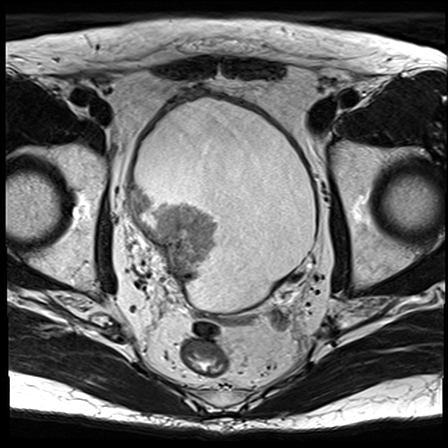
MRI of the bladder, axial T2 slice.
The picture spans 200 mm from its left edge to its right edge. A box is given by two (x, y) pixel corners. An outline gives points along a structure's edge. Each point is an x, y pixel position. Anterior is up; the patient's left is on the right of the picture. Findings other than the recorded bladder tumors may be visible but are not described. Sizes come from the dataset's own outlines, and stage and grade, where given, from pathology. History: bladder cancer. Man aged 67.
A bladder tumor to the patient's right of the midline measures 5.2 x 3.3 cm in this plane.
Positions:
- Bladder tumor: outline (133, 179) (146, 193) (154, 196) (156, 206) (164, 202) (198, 205) (220, 221) (216, 245) (203, 261) (198, 262) (202, 272) (193, 279) (186, 279) (174, 266) (170, 245) (149, 237) (135, 219)
Pathology recorded a high-grade, muscle-invasive tumor (pT2).